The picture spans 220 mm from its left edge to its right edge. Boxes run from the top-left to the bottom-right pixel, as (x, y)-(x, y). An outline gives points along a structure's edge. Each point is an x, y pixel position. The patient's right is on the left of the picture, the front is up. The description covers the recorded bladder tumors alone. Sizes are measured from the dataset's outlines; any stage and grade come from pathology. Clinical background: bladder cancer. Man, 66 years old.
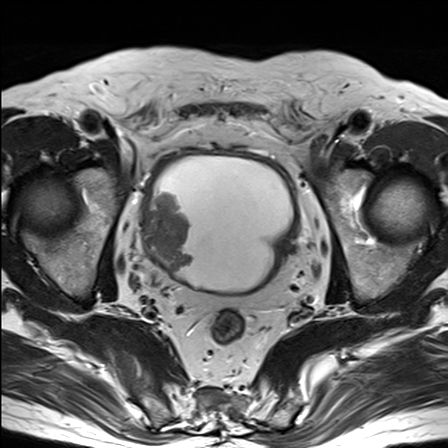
MRI of the pelvis, T2-weighted oblique axial section, whole slice.
Findings: There is a bladder mass on the patient's right, 38 x 24 mm on this image.
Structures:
- Bladder mass: box (143, 192)-(191, 268)
Recorded pathology: non-muscle-invasive, Ta.